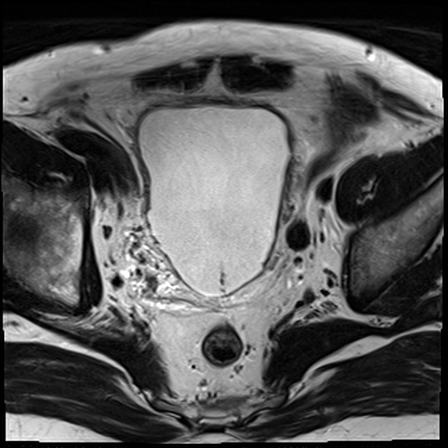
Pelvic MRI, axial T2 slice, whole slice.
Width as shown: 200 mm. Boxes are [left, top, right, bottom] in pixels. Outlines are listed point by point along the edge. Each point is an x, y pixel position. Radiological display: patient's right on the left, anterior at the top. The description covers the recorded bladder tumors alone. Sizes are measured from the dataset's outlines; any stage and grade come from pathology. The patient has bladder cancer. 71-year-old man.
There are two recorded tumor areas on this image, sized in this plane. Area 1: 8 x 4 mm, largest section on another slice. Area 2: 3 x 2 mm.
Tumor area 1 lies at box [218, 269, 224, 285].
Tumor area 2 lies at box [218, 288, 224, 292].